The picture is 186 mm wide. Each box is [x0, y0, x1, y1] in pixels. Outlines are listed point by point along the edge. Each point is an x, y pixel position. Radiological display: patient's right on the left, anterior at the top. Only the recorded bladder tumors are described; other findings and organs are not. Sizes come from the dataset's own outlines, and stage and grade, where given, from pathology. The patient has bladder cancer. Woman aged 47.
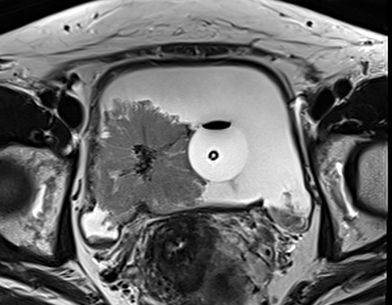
Bladder MRI, axial T2 slice, magnified view.
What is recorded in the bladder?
There are two recorded tumor areas on this image, sized in this plane. Area 1: 67 x 58 mm mainly to the patient's right of the midline. Area 2: 22 x 17 mm to the patient's left of the midline.
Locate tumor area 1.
Outline 111,97 153,100 196,126 188,142 188,159 207,183 201,201 175,212 151,211 149,201 137,201 113,233 105,232 94,191 94,165.
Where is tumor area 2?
Outline 284,188 288,190 295,205 307,207 305,226 303,230 291,230 282,226 270,211 270,204 280,201 280,193.
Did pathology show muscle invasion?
Pathology: non-muscle-invasive bladder cancer, pTa, low grade.